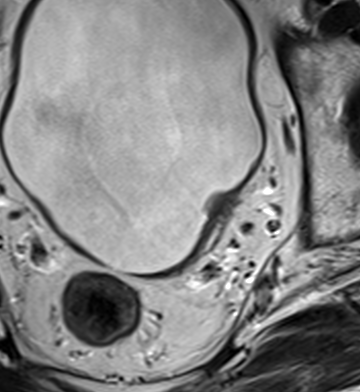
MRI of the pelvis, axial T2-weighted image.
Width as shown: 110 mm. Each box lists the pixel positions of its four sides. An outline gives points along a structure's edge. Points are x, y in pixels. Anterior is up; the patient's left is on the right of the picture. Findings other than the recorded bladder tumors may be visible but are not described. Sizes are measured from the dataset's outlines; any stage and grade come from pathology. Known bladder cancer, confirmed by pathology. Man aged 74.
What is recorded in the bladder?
A tumor to the patient's left of the midline measures 1.1 x 0.5 cm in this plane. Its largest section is on another slice.
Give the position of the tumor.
Box left=201, top=189, right=227, bottom=216.